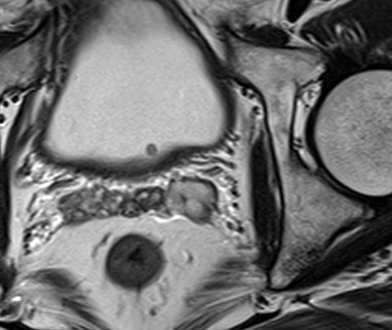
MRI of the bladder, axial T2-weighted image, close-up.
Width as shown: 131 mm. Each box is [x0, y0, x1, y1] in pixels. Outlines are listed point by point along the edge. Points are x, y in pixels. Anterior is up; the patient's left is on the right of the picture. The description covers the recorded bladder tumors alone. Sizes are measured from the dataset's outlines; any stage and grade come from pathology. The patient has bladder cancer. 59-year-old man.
There is a bladder tumor, 5 x 4 mm on this image.
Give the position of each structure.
The bladder tumor occupies box [146, 143, 157, 155].
Pathology: non-muscle-invasive bladder cancer, pTa, high grade.